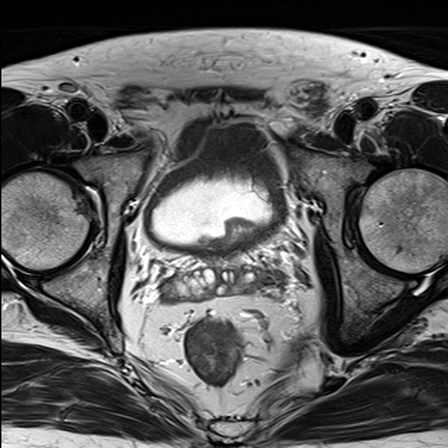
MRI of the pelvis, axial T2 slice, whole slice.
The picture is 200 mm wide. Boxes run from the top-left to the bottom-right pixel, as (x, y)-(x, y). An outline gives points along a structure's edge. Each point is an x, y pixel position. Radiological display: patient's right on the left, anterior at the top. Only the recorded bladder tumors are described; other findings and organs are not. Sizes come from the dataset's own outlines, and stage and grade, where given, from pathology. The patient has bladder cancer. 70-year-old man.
Findings: There is a mass, 20 x 12 mm on this image.
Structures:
- Mass: outline (233, 216) (245, 217) (249, 221) (258, 224) (258, 228) (248, 230) (221, 247) (219, 238) (226, 234) (224, 221)
Recorded pathology: non-muscle-invasive, T1.